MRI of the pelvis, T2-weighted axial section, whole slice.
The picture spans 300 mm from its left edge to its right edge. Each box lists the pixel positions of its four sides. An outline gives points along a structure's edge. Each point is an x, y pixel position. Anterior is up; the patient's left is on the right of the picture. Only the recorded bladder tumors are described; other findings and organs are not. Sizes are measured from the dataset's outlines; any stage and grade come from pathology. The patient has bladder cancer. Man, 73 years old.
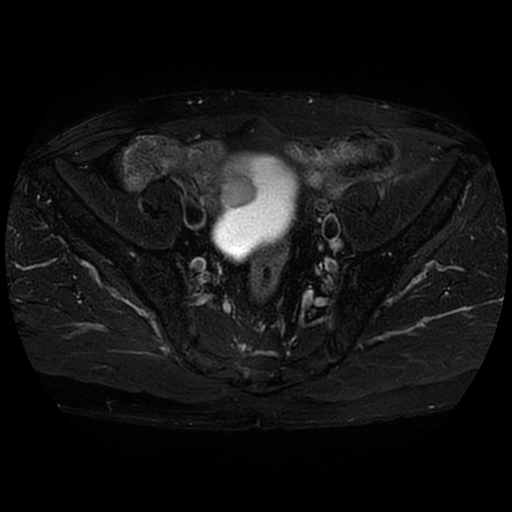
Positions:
- Bladder mass: outline (241, 153) (252, 154) (252, 158) (248, 163) (248, 167) (252, 172) (248, 176) (251, 177) (256, 193) (253, 195) (253, 198) (250, 198) (243, 204) (233, 207) (223, 205) (222, 200) (219, 199) (222, 191) (220, 185) (221, 167) (226, 161)
A bladder mass is seen; it measures 3.5 x 2.6 cm on this slice.
Recorded pathology: non-muscle-invasive, T1.